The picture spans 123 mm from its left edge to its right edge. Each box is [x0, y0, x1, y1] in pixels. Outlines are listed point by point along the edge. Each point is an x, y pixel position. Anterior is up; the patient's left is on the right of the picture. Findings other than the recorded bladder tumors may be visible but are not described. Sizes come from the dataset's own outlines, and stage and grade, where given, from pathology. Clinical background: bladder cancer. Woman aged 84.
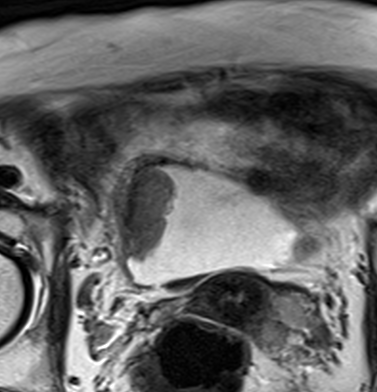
MRI of the pelvis, T2-weighted axial section, cropped.
There is a bladder tumor to the patient's right of the midline, 3.3 x 1.4 cm on this image.
The bladder tumor occupies box [130, 165, 175, 263].
Pathology recorded a high-grade, muscle-invasive tumor (pT3).